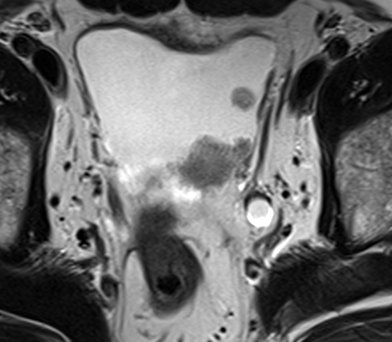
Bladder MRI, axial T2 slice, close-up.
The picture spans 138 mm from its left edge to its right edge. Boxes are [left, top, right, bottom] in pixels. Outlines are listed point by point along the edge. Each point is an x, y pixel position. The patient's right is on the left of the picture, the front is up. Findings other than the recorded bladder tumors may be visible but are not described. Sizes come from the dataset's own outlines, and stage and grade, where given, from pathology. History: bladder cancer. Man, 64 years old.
Three tumor areas are recorded; sizes are in this plane. Area 1: 3.5 x 2.1 cm, larger on other slices. Area 2: 1.2 x 0.9 cm on the patient's left. Area 3: 1.0 x 0.8 cm to the patient's left of the midline. Some of the recorded areas overlap.
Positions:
- Tumor area 1: outline 199,135 211,135 225,144 233,144 236,135 256,135 252,139 249,176 236,179 234,165 224,185 208,185 201,190 183,190 179,181 165,171 165,165 169,165 178,156 186,160 192,151 192,144
- Tumor area 2: box [227, 87, 258, 109]
- Tumor area 3: box [230, 87, 256, 111]
Pathology, the same for each: non-muscle-invasive, pTa, high grade.